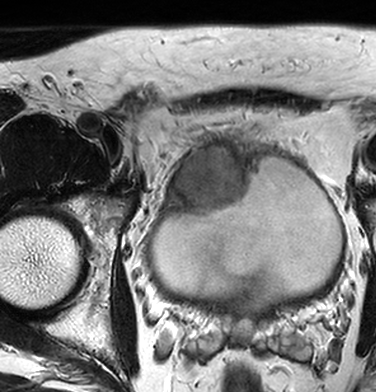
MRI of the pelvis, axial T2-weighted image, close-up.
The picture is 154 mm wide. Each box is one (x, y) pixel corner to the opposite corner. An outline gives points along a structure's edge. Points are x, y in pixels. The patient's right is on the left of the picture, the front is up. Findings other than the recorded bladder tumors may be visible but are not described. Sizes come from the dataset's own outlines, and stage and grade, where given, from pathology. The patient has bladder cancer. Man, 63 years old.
The mass lies at box (158, 133) to (272, 215).
A mass is seen; it measures 5.5 x 3.0 cm on this slice.
Pathology: muscle-invasive bladder cancer, pT3, high grade.